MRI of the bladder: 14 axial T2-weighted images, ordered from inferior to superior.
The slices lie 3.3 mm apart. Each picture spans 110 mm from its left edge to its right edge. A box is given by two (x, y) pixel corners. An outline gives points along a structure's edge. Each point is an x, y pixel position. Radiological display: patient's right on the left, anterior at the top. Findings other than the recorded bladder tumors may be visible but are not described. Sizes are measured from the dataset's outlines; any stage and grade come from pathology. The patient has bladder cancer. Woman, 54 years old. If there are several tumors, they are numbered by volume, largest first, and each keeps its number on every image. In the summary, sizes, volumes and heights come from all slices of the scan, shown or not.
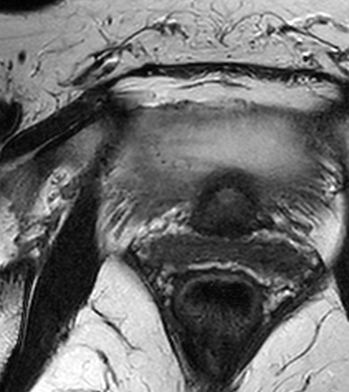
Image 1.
The slice passes just below the recorded tumor.
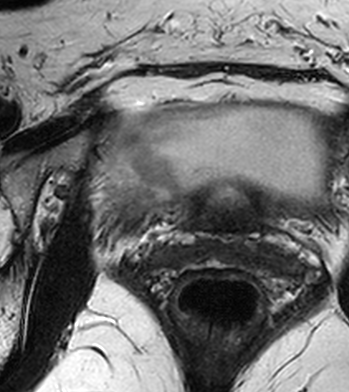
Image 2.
A bladder tumor is seen on the patient's right; it measures 31 x 29 mm on this slice. Position: bladder tumor box (102, 126)-(179, 217).
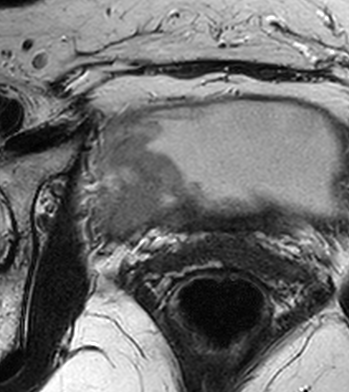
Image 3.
A bladder tumor is seen on the patient's right; it measures 39 x 33 mm on this slice. Position: bladder tumor box (89, 119)-(186, 232).
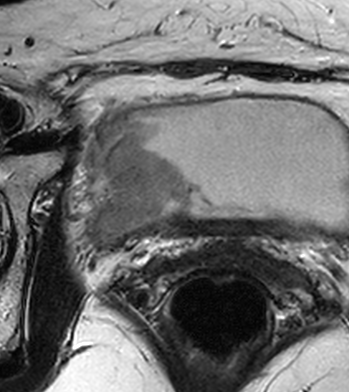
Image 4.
A bladder tumor is seen to the patient's right of the midline; it measures 40 x 37 mm on this slice. Position: bladder tumor box (86, 122)-(191, 234).
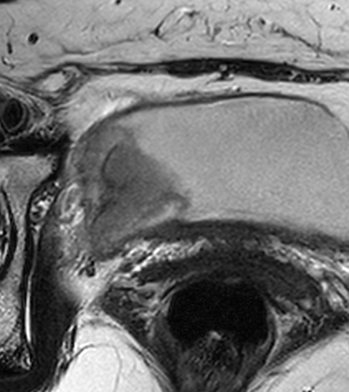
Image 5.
There is a bladder tumor on the patient's right, 40 x 38 mm on this image. Position: bladder tumor box (74, 126)-(189, 244).
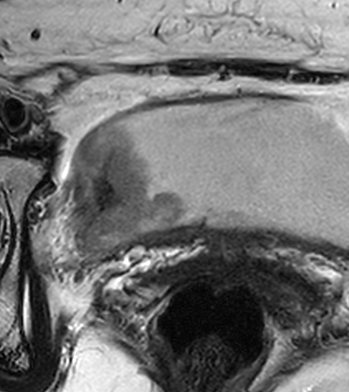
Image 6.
A bladder tumor is seen on the patient's right; it measures 43 x 40 mm on this slice. Position: bladder tumor box (71, 127)-(184, 257).
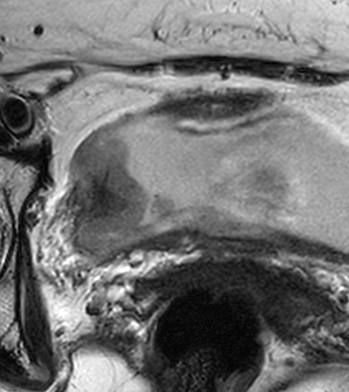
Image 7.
A bladder tumor is seen to the patient's right of the midline; it measures 38 x 31 mm on this slice. Position: bladder tumor box (71, 137)-(153, 255).
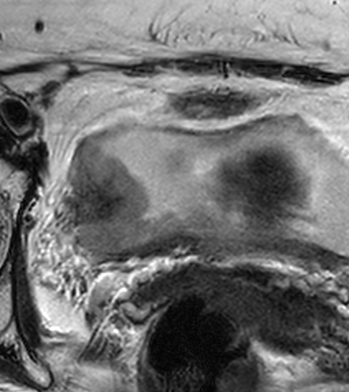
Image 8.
There is a bladder tumor on the patient's right, 40 x 30 mm on this image. Position: bladder tumor outline (88, 139) (111, 151) (126, 164) (146, 200) (141, 214) (144, 220) (172, 212) (177, 215) (177, 223) (141, 247) (134, 245) (123, 252) (100, 252) (85, 245) (80, 240) (83, 225) (108, 219) (119, 210) (119, 199) (114, 194) (96, 189) (75, 167) (73, 152).
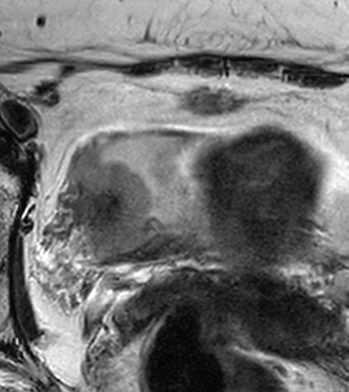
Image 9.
There is a bladder tumor to the patient's right of the midline, 37 x 28 mm on this image. Position: bladder tumor box (71, 147)-(158, 260).
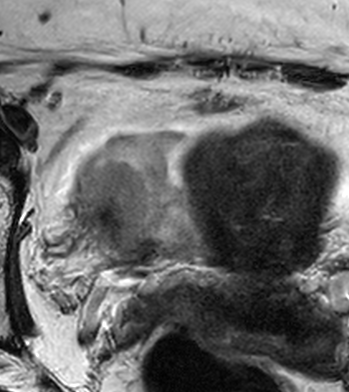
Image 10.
A bladder tumor to the patient's right of the midline measures 34 x 27 mm in this plane. Position: bladder tumor box (69, 160)-(158, 255).
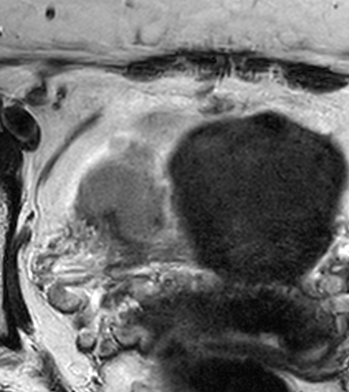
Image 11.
A bladder tumor is seen on the patient's right; it measures 33 x 28 mm on this slice. Position: bladder tumor box (76, 140)-(163, 242).
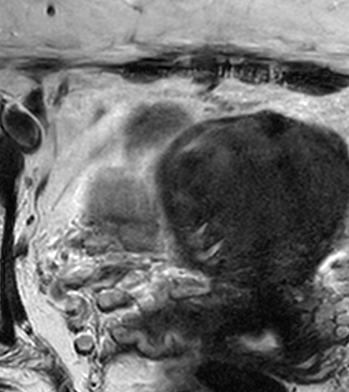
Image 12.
A bladder tumor is seen on the patient's right; it measures 30 x 22 mm on this slice. Position: bladder tumor box (81, 165)-(158, 250).
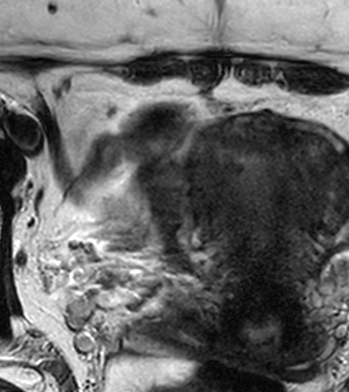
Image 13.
A bladder tumor to the patient's right of the midline measures 21 x 18 mm in this plane. It is larger on other slices. Position: bladder tumor box (84, 195)-(148, 249).
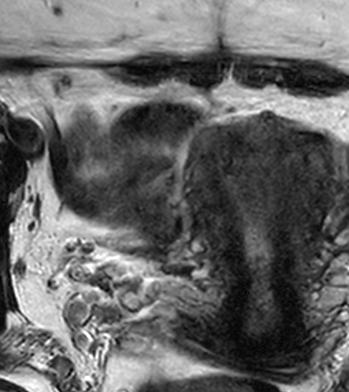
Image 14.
This image lies above the recorded tumor.
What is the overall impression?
A single bladder tumor is recorded. The tumor: 40 x 37 x 40 mm to the patient's right of the midline, about 23 mL; largest cross-section at or near image 4. Pathology recorded a high-grade, muscle-invasive tumor (pT2).